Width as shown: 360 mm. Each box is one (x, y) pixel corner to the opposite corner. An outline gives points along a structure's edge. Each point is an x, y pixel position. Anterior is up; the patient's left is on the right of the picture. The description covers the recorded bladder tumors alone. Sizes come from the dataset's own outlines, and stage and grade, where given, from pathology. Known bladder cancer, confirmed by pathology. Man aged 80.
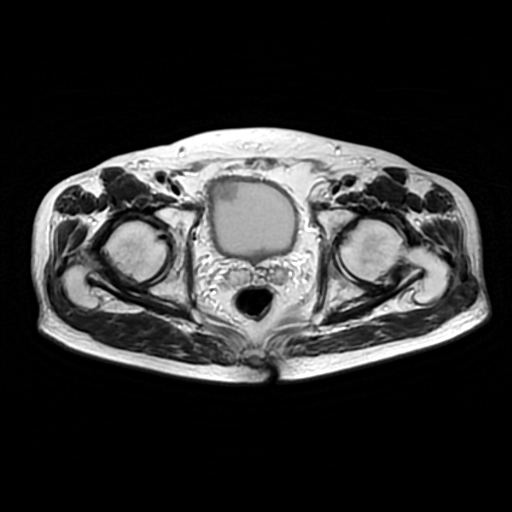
Bladder MRI, axial T2 slice.
A mass is seen on the patient's right; it measures 2.3 x 2.2 cm on this slice.
The mass lies at outline 227,179 235,181 238,185 238,189 234,194 236,198 231,199 233,205 229,200 226,199 220,199 217,202 212,202 212,196 210,192 211,188 214,186 214,182 224,184.
Pathology result: pT1, invading subepithelial connective tissue; high grade.